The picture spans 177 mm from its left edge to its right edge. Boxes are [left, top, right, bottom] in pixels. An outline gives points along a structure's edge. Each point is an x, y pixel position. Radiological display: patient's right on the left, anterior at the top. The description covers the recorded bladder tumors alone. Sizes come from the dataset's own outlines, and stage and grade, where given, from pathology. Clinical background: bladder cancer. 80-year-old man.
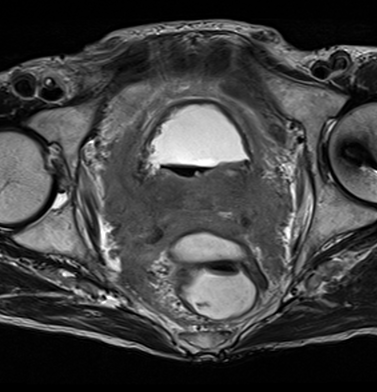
Pelvic MRI, T2-weighted axial section, magnified view.
Findings: A tumor is seen; it measures 105 x 91 mm on this slice.
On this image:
- Tumor: outline 132,124 144,128 150,152 174,178 228,166 255,151 274,155 291,207 288,274 268,280 236,238 218,228 188,230 160,246 160,267 170,284 166,306 154,307 139,296 128,282 99,184 103,151
Pathology recorded a high-grade, muscle-invasive tumor (pT4).